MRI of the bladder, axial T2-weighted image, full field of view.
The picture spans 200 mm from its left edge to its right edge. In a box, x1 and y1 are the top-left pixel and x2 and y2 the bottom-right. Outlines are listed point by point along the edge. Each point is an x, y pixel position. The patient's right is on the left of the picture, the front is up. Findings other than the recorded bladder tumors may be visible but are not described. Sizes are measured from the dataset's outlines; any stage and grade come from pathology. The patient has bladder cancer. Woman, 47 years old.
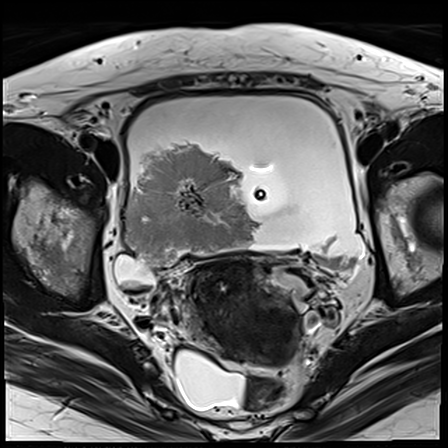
[{"name": "tumor area 1", "at": "outline 184,139 233,158 244,172 241,202 262,226 247,247 219,252 181,249 171,262 143,266 126,241 126,205 140,171 140,156 156,146 184,144"}, {"name": "tumor area 2", "at": "outline 332,233 338,233 338,238 329,245 329,249 325,251 326,256 332,256 335,254 336,258 340,258 342,254 357,254 357,262 349,273 324,270 312,256 312,254 321,254 321,249 317,248 321,247 325,238"}]
Two tumor areas are recorded; sizes are in this plane. Area 1: 6.4 x 6.3 cm mainly to the patient's right of the midline. Area 2: 2.1 x 1.8 cm on the patient's left.
On pathology this was non-muscle-invasive (Ta, non-invasive papillary carcinoma) and low grade.